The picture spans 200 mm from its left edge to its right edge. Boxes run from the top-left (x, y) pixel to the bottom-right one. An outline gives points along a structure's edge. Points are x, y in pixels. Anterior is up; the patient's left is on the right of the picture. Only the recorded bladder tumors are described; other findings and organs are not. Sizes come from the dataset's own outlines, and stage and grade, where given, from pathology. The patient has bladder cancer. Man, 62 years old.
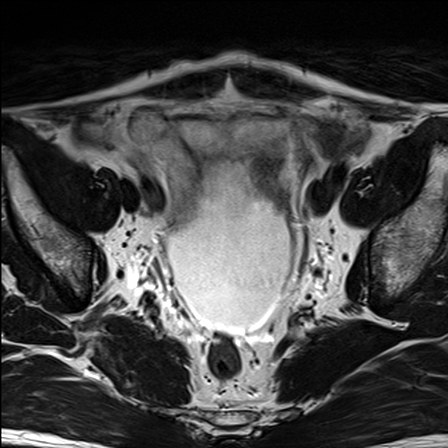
Pelvic MRI, axial T2 slice.
The tumor lies at box (245, 155) to (286, 213).
A tumor measures 28 x 14 mm in this plane.
Pathology result: pT2, invading muscle; high grade.